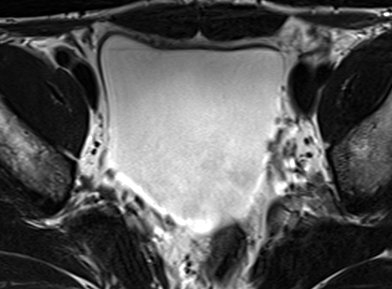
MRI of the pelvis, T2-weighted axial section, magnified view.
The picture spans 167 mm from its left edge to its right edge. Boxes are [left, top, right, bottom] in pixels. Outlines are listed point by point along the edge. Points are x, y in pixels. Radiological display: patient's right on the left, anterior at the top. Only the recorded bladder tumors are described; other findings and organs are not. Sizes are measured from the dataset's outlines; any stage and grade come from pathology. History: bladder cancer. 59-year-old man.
A bladder tumor is seen to the patient's left of the midline; it measures 4 x 3 mm on this slice. It is larger on other slices.
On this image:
- Bladder tumor: box [266, 141, 272, 149]